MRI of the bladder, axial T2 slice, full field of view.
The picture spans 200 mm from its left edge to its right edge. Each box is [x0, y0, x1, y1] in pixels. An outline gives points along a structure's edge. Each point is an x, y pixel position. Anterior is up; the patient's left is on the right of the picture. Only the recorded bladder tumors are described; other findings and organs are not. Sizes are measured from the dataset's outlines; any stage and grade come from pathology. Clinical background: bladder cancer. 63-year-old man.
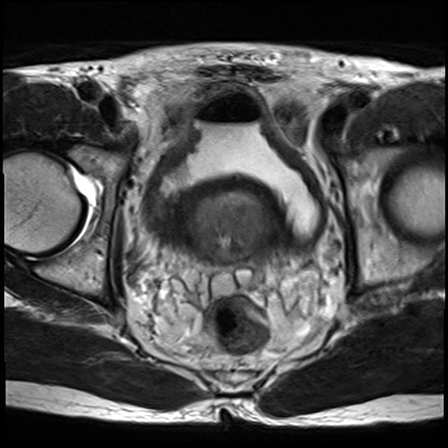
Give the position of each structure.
The bladder mass is seen at box [168, 160, 188, 189].
There is a bladder mass on the patient's right, 1.4 x 0.9 cm on this image. This slice lies below its largest section.